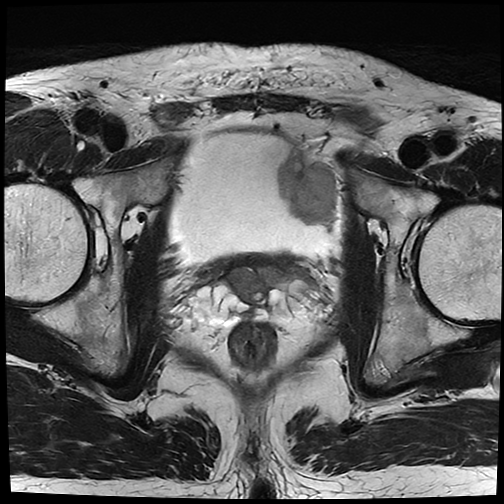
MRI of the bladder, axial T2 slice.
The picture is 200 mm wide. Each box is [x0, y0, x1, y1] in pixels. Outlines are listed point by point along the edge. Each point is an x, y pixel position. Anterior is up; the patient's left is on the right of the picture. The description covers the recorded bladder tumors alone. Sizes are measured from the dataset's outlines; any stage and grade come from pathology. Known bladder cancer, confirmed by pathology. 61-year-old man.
A bladder tumor to the patient's left of the midline measures 33 x 24 mm in this plane.
Positions:
- Bladder tumor: outline 294,148 302,151 307,164 323,161 333,170 336,214 335,219 323,225 310,226 294,218 287,199 278,192 276,175
Pathology result: pT3, invading perivesical tissue; high grade.